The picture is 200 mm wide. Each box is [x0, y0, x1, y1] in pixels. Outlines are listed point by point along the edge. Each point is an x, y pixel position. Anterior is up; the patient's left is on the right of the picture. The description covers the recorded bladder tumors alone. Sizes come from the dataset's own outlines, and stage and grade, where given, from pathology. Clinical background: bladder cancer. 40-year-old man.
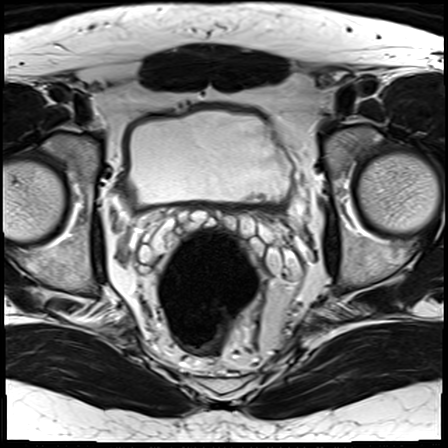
Pelvic MRI, axial T2 slice.
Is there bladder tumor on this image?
A tumor measures 12 x 6 mm in this plane.
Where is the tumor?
Box [239, 192, 265, 201].
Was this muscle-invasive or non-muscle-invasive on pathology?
On pathology this was non-muscle-invasive (Ta, non-invasive papillary carcinoma) and low grade.